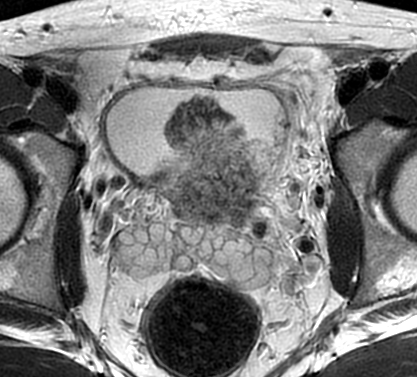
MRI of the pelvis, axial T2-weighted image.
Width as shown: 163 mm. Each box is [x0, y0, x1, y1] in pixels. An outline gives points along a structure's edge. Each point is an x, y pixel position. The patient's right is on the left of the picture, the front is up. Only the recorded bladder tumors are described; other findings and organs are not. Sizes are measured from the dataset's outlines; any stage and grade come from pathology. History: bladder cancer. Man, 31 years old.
A mass is seen; it measures 57 x 45 mm on this slice.
[{"name": "mass", "at": "outline 196,93 217,96 221,107 244,124 260,180 260,217 252,225 171,214 156,194 152,167 175,152 163,123 175,104"}]
Pathology recorded a high-grade, muscle-invasive tumor (pT4).